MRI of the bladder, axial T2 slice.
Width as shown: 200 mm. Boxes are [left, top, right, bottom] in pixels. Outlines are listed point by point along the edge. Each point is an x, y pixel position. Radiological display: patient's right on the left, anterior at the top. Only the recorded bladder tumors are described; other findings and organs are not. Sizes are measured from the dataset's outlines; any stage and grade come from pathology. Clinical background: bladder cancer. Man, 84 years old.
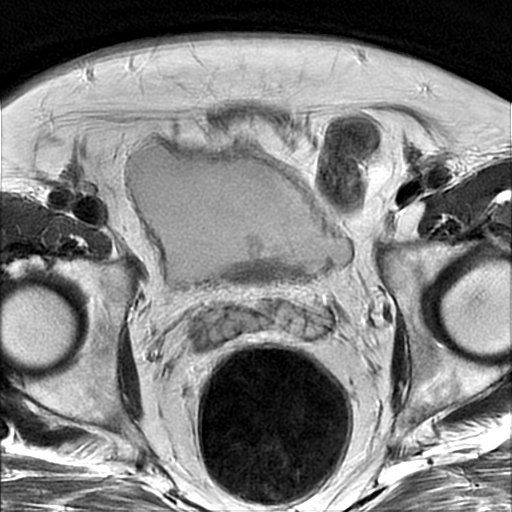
A bladder mass measures 23 x 11 mm in this plane.
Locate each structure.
The bladder mass occupies outline 250,227 257,228 260,231 265,245 283,245 287,247 294,255 294,262 283,263 270,257 267,259 252,258 247,251 245,239 245,230.
On pathology this was non-muscle-invasive (T1, invading subepithelial connective tissue) and high grade.